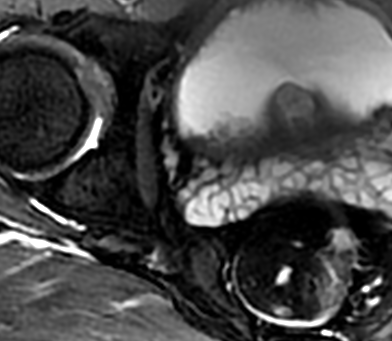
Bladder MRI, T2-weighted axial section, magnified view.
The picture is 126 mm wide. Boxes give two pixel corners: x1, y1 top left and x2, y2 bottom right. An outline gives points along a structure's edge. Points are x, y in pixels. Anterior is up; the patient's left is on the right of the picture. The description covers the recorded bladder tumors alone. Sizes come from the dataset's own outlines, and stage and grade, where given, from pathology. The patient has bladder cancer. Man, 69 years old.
There is a mass on the patient's right, 1.4 x 1.0 cm on this image. Its largest section is on another slice.
The mass occupies box x1=216 y1=111 x2=254 y2=141.